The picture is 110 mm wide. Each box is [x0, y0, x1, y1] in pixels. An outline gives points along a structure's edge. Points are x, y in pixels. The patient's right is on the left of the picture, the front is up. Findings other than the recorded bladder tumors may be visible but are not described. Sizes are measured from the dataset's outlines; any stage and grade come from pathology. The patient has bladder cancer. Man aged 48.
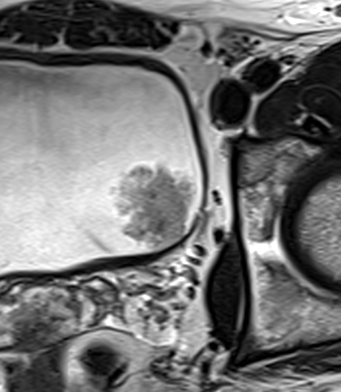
Pelvic MRI, T2-weighted axial section, magnified view.
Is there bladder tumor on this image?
There is a bladder tumor on the patient's left, 31 x 28 mm on this image.
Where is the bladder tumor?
Box [109, 155, 195, 251].
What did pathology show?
Pathology: non-muscle-invasive bladder cancer, pTa, low grade.